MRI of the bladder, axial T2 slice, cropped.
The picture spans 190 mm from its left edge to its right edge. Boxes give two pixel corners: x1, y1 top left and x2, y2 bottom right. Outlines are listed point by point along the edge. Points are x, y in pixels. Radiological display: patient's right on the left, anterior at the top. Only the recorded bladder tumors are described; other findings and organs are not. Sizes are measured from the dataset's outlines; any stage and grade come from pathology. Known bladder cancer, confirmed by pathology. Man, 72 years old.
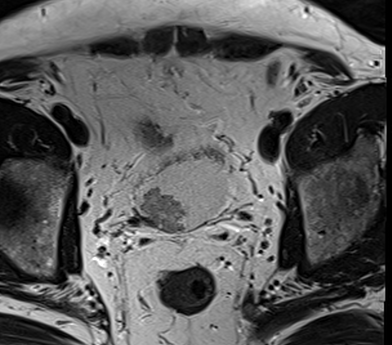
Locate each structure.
The tumor is seen at outline 157,186 160,187 163,195 173,195 173,197 186,209 186,214 179,222 184,226 184,228 178,228 177,231 172,232 160,228 143,218 146,214 139,208 143,200 142,196.
A tumor measures 26 x 18 mm in this plane.
Pathology recorded a high-grade, non-muscle-invasive tumor (pTa).